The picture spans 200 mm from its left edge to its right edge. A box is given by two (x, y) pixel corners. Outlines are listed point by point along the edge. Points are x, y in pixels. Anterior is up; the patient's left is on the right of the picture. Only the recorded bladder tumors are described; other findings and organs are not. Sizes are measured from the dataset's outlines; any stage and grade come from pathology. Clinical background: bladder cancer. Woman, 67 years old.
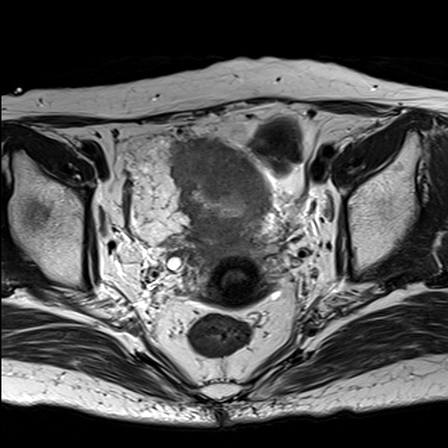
Bladder MRI, axial T2-weighted image.
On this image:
- Tumor: box (155, 134)-(271, 269)
A tumor is seen; it measures 6.4 x 5.7 cm on this slice.
Recorded pathology: muscle-invasive, T4.